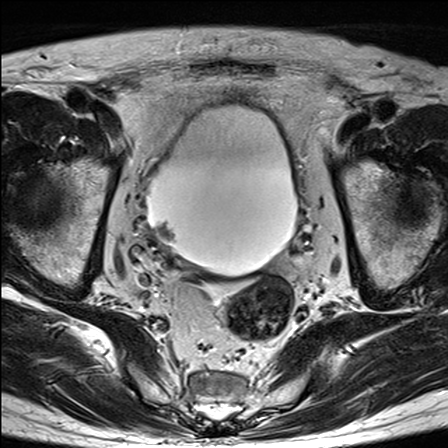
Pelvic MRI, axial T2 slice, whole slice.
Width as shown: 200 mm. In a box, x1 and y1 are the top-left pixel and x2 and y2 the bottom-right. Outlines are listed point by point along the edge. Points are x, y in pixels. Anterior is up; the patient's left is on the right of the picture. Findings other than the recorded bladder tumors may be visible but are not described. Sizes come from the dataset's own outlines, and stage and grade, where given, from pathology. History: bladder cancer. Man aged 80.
There is a mass to the patient's right of the midline, 1.1 x 0.8 cm on this image.
[{"name": "mass", "at": "box x1=155 y1=220 x2=173 y2=240"}]
Pathology result: pT2, invading muscle; low grade.